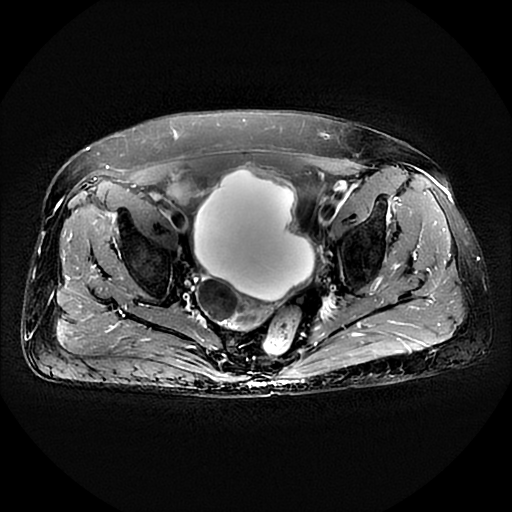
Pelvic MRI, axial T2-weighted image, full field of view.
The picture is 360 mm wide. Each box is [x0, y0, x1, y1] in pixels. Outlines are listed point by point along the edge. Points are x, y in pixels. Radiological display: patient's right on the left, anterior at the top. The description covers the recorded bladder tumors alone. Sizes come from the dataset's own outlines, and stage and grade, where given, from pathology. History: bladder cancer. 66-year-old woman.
The mass lies at outline 245,164 256,165 266,170 279,172 279,177 281,179 294,186 297,193 297,204 294,208 294,222 299,234 289,228 291,218 290,205 295,201 290,188 278,185 267,178 254,176 247,170.
A mass mainly on the patient's left measures 6.3 x 2.2 cm in this plane.
Pathology result: pT2, invading muscle; high grade.